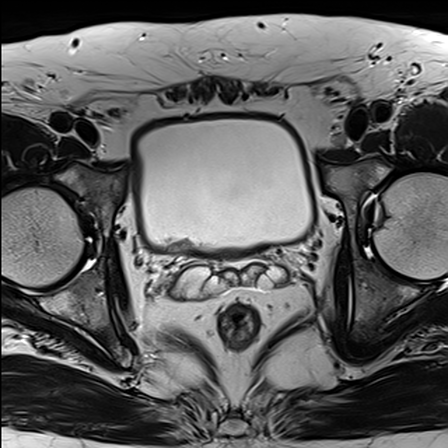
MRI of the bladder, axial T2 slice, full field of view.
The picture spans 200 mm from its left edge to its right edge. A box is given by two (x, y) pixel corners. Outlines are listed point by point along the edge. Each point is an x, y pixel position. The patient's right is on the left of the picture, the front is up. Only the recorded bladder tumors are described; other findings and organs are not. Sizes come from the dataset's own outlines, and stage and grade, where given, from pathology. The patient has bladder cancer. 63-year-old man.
Findings: A tumor is seen to the patient's right of the midline; it measures 1.4 x 0.8 cm on this slice. Its largest section is on another slice.
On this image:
- Tumor: box (164, 237)-(194, 251)